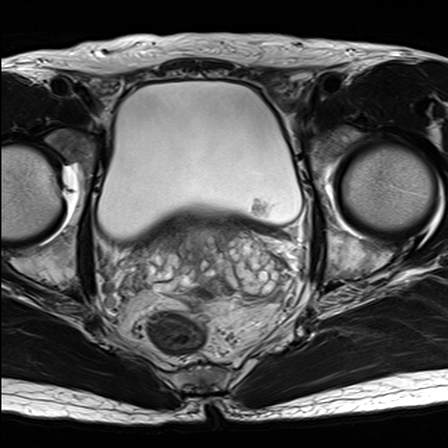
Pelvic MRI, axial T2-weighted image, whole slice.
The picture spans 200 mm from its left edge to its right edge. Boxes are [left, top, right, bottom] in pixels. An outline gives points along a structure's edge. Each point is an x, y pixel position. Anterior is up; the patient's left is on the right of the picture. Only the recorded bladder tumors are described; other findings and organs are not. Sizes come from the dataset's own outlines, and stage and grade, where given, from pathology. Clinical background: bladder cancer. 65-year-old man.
A bladder tumor to the patient's left of the midline measures 12 x 10 mm in this plane.
[{"name": "bladder tumor", "at": "box [249, 197, 275, 217]"}]
On pathology this was non-muscle-invasive (Ta, non-invasive papillary carcinoma) and high grade.